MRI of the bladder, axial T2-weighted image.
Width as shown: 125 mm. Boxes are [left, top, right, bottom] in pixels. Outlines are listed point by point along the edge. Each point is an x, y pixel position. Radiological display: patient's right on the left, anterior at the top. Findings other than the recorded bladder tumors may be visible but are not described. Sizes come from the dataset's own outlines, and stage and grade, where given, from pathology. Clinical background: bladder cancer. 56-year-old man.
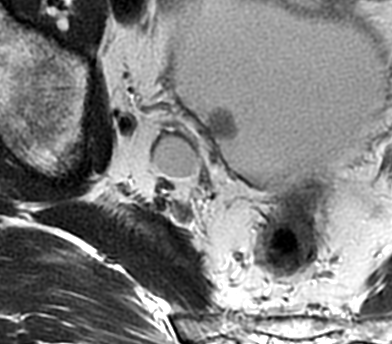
A mass to the patient's right of the midline measures 12 x 10 mm in this plane. This slice lies above its largest section.
The mass lies at box [203, 106, 236, 136].